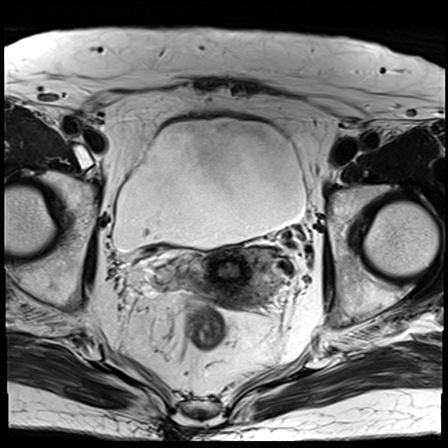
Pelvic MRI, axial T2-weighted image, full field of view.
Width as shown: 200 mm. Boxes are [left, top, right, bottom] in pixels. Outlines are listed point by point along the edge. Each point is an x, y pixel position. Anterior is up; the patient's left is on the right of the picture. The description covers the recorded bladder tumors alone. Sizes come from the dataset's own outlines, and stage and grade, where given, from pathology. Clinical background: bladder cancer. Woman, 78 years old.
Two tumor areas are recorded; sizes are in this plane. Area 1: 5 x 3 mm on the patient's right, above its largest section. Area 2: 3 x 2 mm on the patient's right.
On this image:
- Tumor area 1: box [143, 228, 149, 237]
- Tumor area 2: box [154, 235, 159, 238]